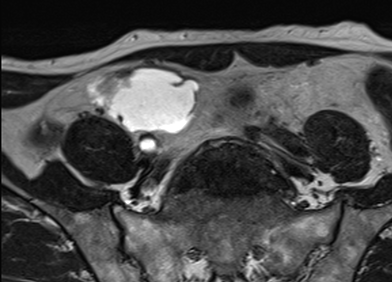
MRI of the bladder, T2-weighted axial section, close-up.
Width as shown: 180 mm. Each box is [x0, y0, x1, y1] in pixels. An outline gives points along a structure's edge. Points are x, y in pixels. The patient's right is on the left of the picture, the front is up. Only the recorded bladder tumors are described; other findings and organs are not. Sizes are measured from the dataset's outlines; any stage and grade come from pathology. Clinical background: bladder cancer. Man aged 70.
There is a tumor on the patient's right, 18 x 10 mm on this image.
Tumor: outline 107,78 129,79 129,82 118,87 110,95 109,107 106,109 105,97 101,93 99,87.
On pathology this was non-muscle-invasive (Ta, non-invasive papillary carcinoma) and high grade.